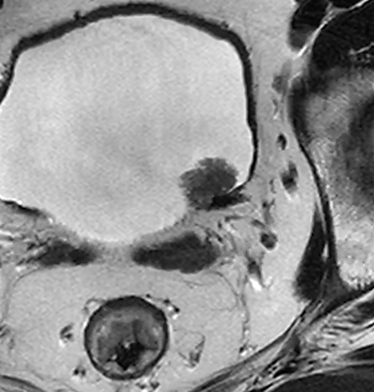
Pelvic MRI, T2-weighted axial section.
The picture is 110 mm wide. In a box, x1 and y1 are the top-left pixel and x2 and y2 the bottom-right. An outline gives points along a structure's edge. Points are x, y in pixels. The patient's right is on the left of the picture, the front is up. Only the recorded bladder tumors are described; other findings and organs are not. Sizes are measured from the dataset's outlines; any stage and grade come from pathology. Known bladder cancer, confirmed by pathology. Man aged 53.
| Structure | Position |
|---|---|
| mass | outline 203,157 226,158 236,169 236,177 232,185 220,193 215,193 208,205 189,208 184,203 178,176 |
A mass on the patient's left measures 19 x 13 mm in this plane.
Pathology recorded a low-grade, non-muscle-invasive tumor (pTa).